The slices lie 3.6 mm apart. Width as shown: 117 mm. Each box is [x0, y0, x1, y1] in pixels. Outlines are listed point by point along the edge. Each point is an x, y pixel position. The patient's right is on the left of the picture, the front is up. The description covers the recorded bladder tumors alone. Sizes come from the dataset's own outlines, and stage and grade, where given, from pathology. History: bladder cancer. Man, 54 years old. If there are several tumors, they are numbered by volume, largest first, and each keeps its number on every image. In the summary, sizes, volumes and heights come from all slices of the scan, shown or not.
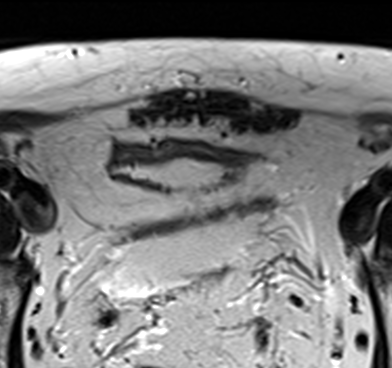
Bladder MRI: 6 axial T2-weighted images, ordered from superior to inferior.
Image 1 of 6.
The slice passes just above the recorded tumor.
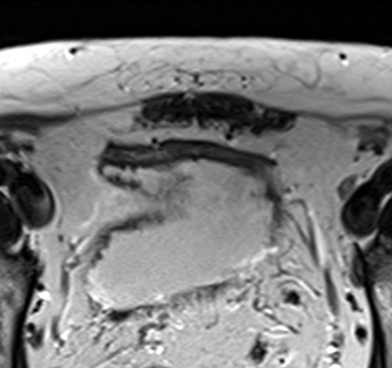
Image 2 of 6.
There are two recorded tumor areas on this image, sized in this plane. Tumor (larger area) at box [159, 174, 196, 219]: 15 x 13 mm, above its largest section. Tumor (smaller area) at box [155, 161, 179, 171]: 8 x 3 mm.
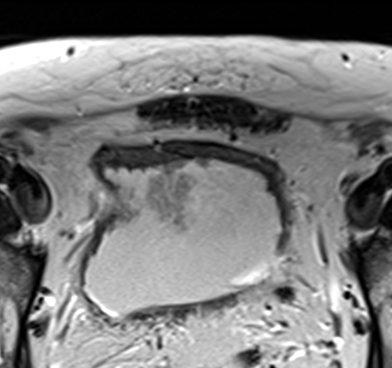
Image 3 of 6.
A tumor is seen; it measures 24 x 19 mm on this slice. Position: tumor box [142, 159, 208, 234].
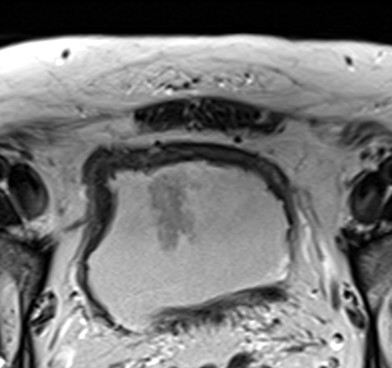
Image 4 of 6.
There is a tumor, 25 x 18 mm on this image. Position: tumor box [151, 172, 200, 250].
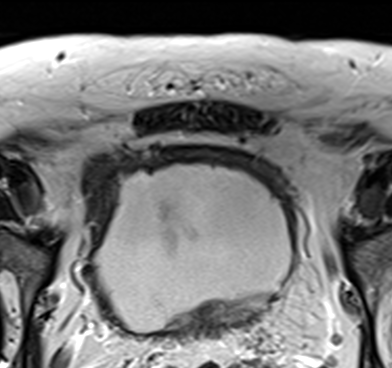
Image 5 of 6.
A tumor is seen; it measures 19 x 12 mm on this slice. Its largest section is on another slice. Position: tumor box [157, 201, 198, 263].
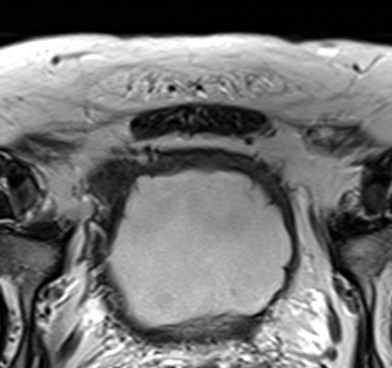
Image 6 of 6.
The slice passes just below the recorded tumor.
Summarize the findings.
- A single bladder tumor is recorded.
- The tumor: 24 x 19 x 14 mm, about 3 mL; largest cross-section at or near image 3.
- Recorded pathology: non-muscle-invasive, Ta.